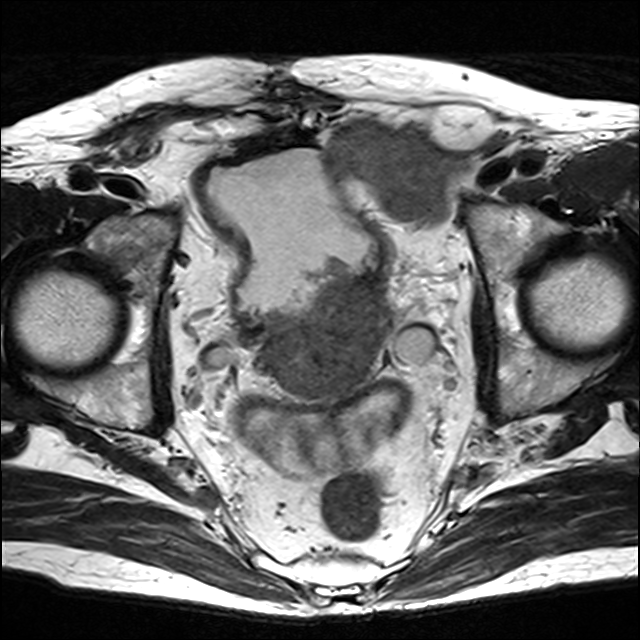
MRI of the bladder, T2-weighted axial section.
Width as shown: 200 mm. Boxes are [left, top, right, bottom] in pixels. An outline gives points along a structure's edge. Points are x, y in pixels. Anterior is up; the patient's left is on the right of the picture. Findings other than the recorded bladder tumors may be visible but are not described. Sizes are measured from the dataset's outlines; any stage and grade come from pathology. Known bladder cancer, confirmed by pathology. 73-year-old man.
A bladder tumor is seen; it measures 46 x 41 mm on this slice.
Bladder tumor: outline 333,254 377,286 384,339 352,391 305,397 258,373 256,352 264,335 251,328 251,321 271,306 304,298 318,282 303,279 300,270 317,267.
Recorded pathology: muscle-invasive, T3.